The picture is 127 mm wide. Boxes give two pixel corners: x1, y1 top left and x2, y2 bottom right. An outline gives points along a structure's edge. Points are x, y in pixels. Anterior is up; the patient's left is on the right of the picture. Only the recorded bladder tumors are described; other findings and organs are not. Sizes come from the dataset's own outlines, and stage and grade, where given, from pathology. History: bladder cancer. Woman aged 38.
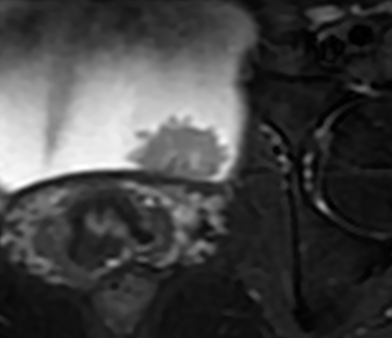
MRI of the bladder, T2-weighted axial section, cropped.
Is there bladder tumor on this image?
A bladder tumor is seen to the patient's left of the midline; it measures 3.4 x 2.2 cm on this slice.
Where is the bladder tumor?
Box x1=126 y1=116 x2=229 y2=178.
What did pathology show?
On pathology this was non-muscle-invasive (Ta, non-invasive papillary carcinoma) and high grade.